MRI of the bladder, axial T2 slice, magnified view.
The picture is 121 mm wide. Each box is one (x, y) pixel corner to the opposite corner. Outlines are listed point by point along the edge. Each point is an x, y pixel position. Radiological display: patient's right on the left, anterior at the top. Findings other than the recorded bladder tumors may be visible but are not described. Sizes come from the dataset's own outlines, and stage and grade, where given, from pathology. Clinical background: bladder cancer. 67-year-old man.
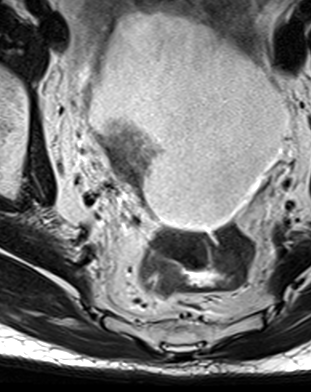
Findings: A mass is seen to the patient's right of the midline; it measures 32 x 22 mm on this slice. It is larger on other slices.
On this image:
- Mass: outline 106,116 130,116 156,141 164,143 164,151 149,162 152,175 144,180 144,188 116,164 108,141 96,132